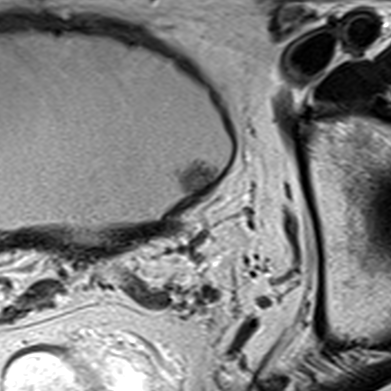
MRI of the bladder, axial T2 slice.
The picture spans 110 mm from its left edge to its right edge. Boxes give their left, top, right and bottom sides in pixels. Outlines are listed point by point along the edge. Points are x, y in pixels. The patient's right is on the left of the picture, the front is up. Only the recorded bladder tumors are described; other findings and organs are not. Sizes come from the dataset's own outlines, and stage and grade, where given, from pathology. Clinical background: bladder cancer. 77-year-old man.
Bladder tumor: outline (197, 157) (217, 165) (219, 174) (190, 194) (183, 192) (179, 188) (179, 181) (168, 174) (174, 168) (183, 170).
There is a bladder tumor to the patient's left of the midline, 15 x 11 mm on this image.
Recorded pathology: non-muscle-invasive, Ta.